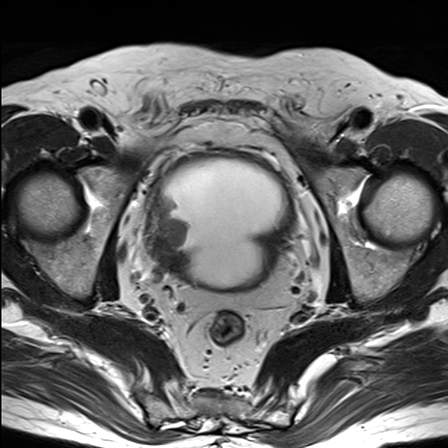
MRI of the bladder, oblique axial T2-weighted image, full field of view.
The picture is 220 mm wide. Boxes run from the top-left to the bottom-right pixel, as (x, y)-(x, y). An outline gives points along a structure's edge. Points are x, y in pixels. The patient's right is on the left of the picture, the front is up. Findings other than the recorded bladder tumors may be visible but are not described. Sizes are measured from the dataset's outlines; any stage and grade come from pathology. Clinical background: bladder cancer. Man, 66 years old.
A bladder mass on the patient's right measures 40 x 20 mm in this plane.
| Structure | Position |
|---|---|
| bladder mass | outline (163, 192) (177, 203) (170, 214) (177, 220) (185, 220) (189, 224) (188, 235) (178, 248) (191, 256) (192, 262) (189, 268) (178, 266) (150, 233) (150, 221) (156, 199) (158, 193) |
On pathology this was non-muscle-invasive (Ta, non-invasive papillary carcinoma) and low grade.